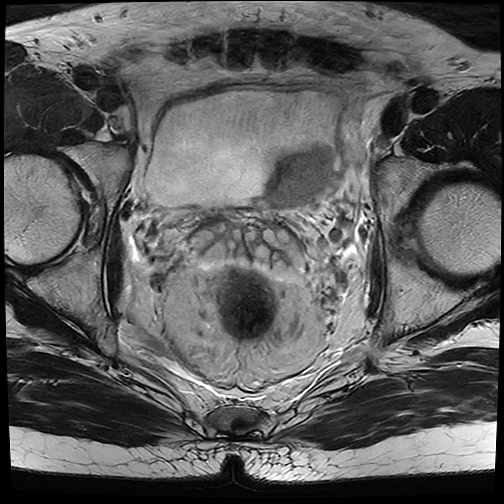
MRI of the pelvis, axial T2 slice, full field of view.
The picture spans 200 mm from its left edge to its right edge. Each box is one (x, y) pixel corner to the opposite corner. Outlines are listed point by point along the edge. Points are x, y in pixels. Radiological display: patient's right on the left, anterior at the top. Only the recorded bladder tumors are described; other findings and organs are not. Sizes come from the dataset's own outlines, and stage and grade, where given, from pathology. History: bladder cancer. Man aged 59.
There is a tumor to the patient's left of the midline, 3.5 x 2.0 cm on this image.
[{"name": "tumor", "at": "outline 324,144 333,151 333,169 318,197 307,204 286,209 276,209 260,198 278,184 280,166 285,159"}]
On pathology this was muscle-invasive (T3, invading perivesical tissue) and high grade.